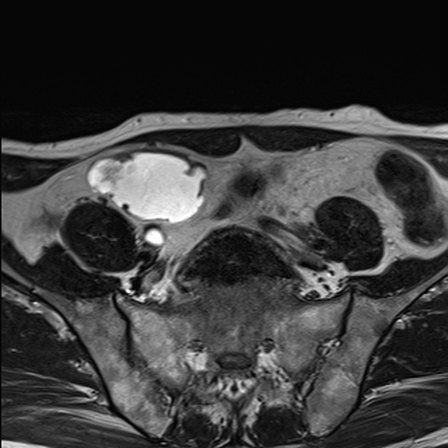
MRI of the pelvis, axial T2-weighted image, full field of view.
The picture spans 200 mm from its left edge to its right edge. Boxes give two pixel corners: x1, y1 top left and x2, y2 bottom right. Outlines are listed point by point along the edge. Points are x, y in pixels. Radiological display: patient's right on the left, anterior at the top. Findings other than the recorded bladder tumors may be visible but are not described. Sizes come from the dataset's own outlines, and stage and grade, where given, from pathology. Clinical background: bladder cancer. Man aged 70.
Two tumor areas are recorded; sizes are in this plane. Area 1: 13 x 11 mm to the patient's right of the midline. Area 2: 7 x 6 mm to the patient's right of the midline.
Tumor area 1 occupies outline 107,161 115,161 119,164 119,167 122,168 122,181 116,181 112,185 98,177 100,175 98,168.
Tumor area 2 lies at box x1=125 y1=160 x2=136 y2=171.
Pathology: non-muscle-invasive bladder cancer, pTa, high grade.